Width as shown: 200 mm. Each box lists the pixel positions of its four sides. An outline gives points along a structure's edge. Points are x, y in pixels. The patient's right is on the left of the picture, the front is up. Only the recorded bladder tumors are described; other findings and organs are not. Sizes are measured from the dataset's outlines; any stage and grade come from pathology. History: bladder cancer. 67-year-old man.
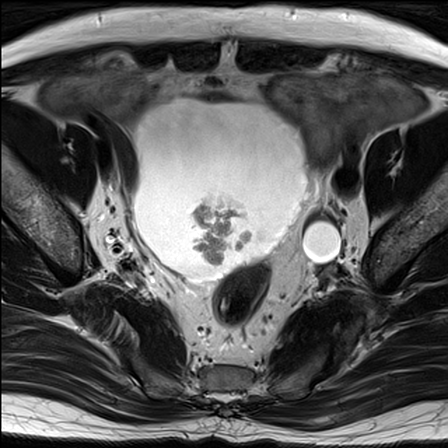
MRI of the bladder, axial T2-weighted image.
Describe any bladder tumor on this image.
There are two recorded tumor areas on this image, sized in this plane. Area 1: 34 x 27 mm, larger on other slices. Area 2: 11 x 6 mm.
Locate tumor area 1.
Outline (207, 193) (214, 206) (217, 196) (224, 196) (226, 207) (227, 196) (233, 196) (245, 214) (231, 219) (230, 247) (216, 268) (189, 247) (203, 231) (192, 228) (192, 214).
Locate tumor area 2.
Box left=234, top=230, right=251, bottom=251.